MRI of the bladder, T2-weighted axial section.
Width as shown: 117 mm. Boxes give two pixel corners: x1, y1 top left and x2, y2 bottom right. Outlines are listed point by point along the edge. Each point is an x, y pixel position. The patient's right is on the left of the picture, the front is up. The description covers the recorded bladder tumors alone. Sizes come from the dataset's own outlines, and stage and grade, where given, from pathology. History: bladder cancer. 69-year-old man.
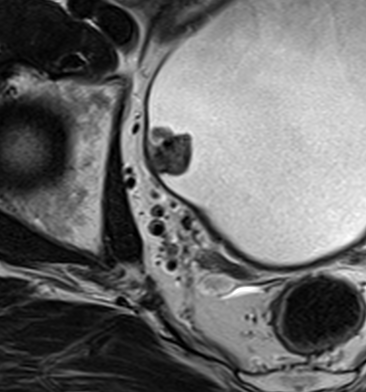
Findings: A bladder mass to the patient's right of the midline measures 1.9 x 1.8 cm in this plane.
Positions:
- Bladder mass: box x1=146 y1=125 x2=190 y2=177
On pathology this was non-muscle-invasive (Ta, non-invasive papillary carcinoma) and high grade.